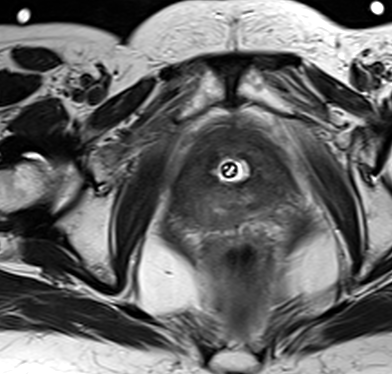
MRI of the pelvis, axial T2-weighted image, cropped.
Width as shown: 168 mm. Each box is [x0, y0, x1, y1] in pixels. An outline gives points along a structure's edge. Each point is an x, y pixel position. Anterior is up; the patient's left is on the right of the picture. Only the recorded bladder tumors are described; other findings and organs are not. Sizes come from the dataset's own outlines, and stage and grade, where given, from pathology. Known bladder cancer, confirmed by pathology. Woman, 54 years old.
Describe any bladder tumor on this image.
A bladder tumor is seen; it measures 5.3 x 4.2 cm on this slice.
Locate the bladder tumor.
Outline 207,134 247,134 263,145 287,173 285,194 265,209 243,214 229,229 178,223 173,202 185,149.
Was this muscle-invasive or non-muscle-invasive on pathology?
Pathology: muscle-invasive bladder cancer, pT4, high grade.